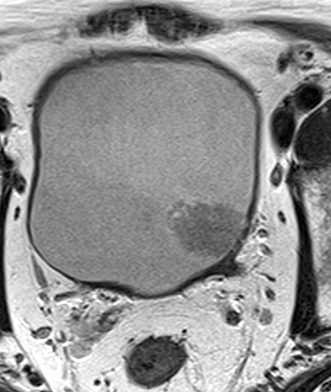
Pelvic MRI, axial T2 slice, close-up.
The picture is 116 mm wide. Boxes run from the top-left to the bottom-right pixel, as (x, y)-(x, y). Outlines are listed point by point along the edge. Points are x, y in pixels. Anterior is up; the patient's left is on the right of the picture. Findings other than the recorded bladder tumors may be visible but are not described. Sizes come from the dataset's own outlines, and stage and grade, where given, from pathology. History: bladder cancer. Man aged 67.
A tumor is seen to the patient's left of the midline; it measures 27 x 20 mm on this slice.
[{"name": "tumor", "at": "box (169, 199)-(241, 257)"}]
Pathology: non-muscle-invasive bladder cancer, pTa, high grade.